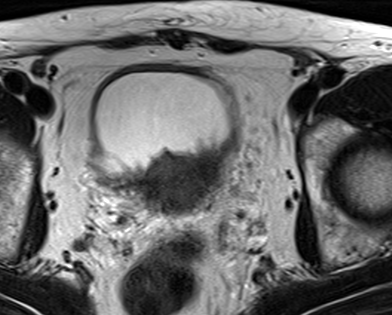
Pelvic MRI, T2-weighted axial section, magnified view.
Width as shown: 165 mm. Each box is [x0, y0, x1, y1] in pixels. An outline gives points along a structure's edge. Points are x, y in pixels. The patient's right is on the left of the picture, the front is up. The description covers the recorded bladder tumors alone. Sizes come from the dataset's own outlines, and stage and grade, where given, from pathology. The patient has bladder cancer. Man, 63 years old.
Findings: There is a bladder mass, 6.7 x 3.4 cm on this image.
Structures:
- Bladder mass: box [85, 128, 239, 217]
Pathology: muscle-invasive bladder cancer, pT2, high grade.